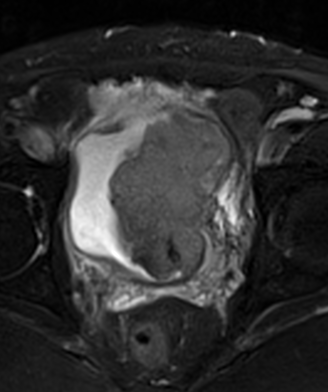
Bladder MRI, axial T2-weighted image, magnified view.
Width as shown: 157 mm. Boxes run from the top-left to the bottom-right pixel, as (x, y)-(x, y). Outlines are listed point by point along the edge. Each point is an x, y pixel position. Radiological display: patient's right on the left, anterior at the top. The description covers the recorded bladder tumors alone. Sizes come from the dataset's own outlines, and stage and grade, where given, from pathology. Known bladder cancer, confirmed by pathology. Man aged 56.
Findings: A bladder mass is seen; it measures 8.6 x 6.1 cm on this slice.
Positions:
- Bladder mass: box (106, 104)-(236, 281)
On pathology this was muscle-invasive (T2, invading muscle) and high grade.